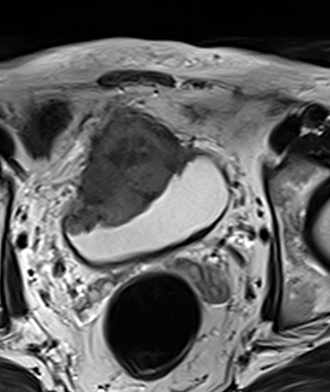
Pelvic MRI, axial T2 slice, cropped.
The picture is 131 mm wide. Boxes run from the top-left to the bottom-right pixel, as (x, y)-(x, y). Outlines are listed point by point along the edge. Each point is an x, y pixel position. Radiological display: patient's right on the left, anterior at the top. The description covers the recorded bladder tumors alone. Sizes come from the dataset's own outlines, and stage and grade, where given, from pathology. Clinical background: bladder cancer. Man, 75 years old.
A bladder tumor is seen; it measures 61 x 41 mm on this slice.
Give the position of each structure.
Bladder tumor: outline (116, 111) (135, 113) (163, 125) (194, 151) (192, 156) (182, 171) (154, 199) (140, 206) (128, 221) (68, 233) (66, 214) (83, 175) (92, 135) (102, 118).
Pathology recorded a high-grade, muscle-invasive tumor (pT3).